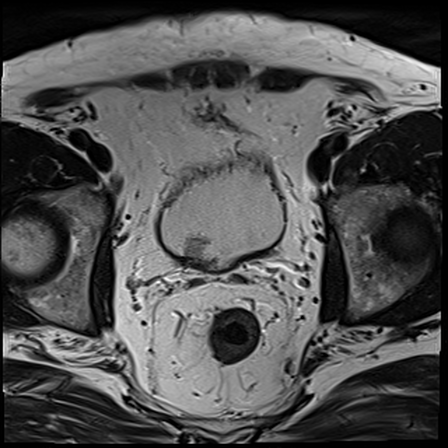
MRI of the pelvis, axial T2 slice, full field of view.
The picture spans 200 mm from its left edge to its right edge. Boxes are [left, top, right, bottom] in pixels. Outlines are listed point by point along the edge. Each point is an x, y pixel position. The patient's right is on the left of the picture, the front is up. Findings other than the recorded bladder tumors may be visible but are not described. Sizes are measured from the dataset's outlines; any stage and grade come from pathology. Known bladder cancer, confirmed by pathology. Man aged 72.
Two tumor areas are recorded; sizes are in this plane. Area 1: 1.9 x 1.6 cm, larger on other slices. Area 2: 2 x 2 mm on the patient's left.
Tumor area 1 occupies outline 191,233 202,233 206,238 212,240 200,254 202,258 207,261 214,256 217,258 214,265 209,269 203,269 184,259 185,237.
Tumor area 2 occupies box [367, 136, 370, 139].